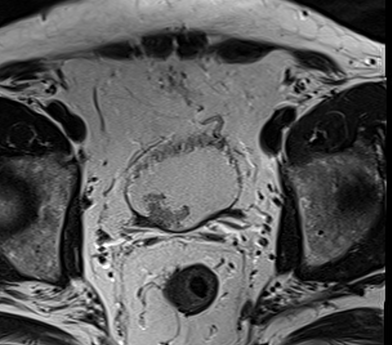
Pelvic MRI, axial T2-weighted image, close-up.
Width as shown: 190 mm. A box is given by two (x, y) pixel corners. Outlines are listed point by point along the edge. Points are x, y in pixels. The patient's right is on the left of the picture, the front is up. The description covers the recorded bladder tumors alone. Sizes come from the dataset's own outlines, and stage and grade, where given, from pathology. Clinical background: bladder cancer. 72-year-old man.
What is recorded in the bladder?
There is a bladder tumor, 25 x 18 mm on this image.
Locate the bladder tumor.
Box (142, 193)-(190, 230).
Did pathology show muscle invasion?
On pathology this was non-muscle-invasive (Ta, non-invasive papillary carcinoma) and high grade.